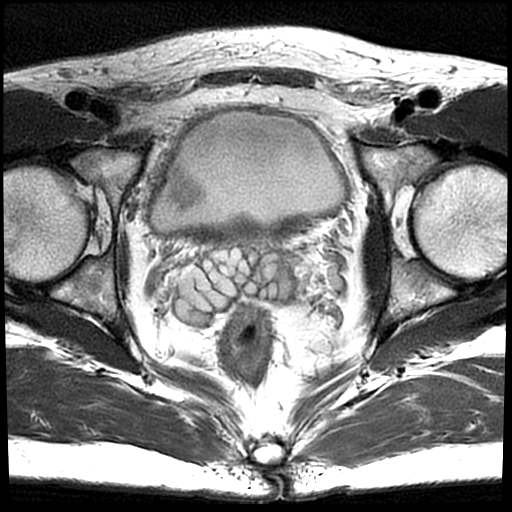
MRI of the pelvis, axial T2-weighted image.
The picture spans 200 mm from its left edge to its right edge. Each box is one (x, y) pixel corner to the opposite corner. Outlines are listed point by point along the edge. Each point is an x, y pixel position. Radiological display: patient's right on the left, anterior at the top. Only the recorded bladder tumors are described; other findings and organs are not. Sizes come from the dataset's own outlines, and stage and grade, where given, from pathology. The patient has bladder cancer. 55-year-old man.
Findings: A tumor to the patient's right of the midline measures 21 x 16 mm in this plane.
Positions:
- Tumor: outline 171,162 189,168 207,191 206,200 186,212 177,209 171,197 166,197 166,166
Recorded pathology: non-muscle-invasive, Ta.